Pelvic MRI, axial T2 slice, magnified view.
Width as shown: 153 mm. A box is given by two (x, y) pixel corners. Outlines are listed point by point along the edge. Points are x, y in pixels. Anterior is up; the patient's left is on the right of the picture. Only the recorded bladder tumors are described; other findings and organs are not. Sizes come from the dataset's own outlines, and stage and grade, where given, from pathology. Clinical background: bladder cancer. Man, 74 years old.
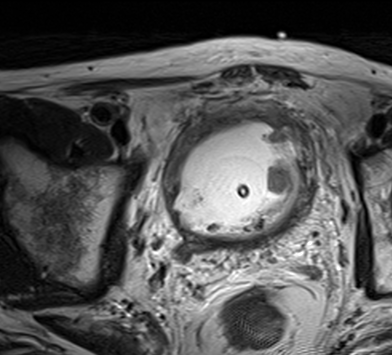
On this image:
- Tumor area 1: outline (283, 158) (288, 166) (290, 181) (283, 189) (270, 190) (267, 187) (267, 166)
- Tumor area 2: box (262, 125)-(293, 144)
Two tumor areas are recorded; sizes are in this plane. Area 1: 14 x 11 mm, larger on other slices. Area 2: 13 x 7 mm, largest section on another slice.